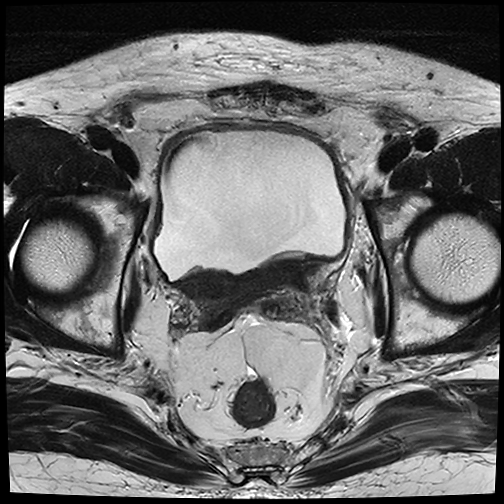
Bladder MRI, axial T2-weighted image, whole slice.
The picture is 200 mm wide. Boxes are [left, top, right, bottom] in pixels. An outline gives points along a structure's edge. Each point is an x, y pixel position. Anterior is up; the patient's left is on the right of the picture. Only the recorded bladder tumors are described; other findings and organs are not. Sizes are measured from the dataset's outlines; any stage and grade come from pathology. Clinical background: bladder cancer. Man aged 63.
There is a bladder tumor, 70 x 15 mm on this image. It is larger on other slices.
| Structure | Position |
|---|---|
| bladder tumor | outline 283,252 320,252 345,258 320,270 305,283 231,297 193,297 172,285 192,265 238,271 263,257 |